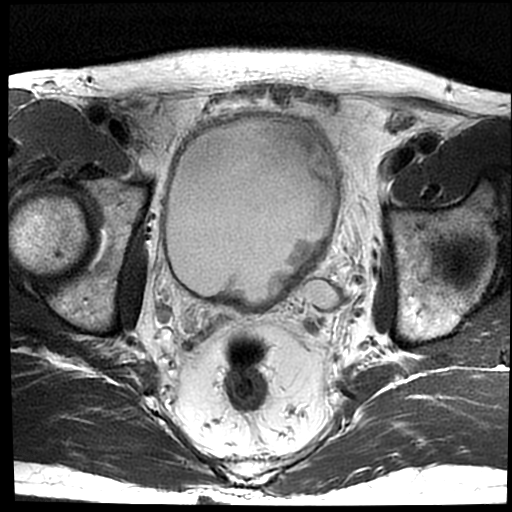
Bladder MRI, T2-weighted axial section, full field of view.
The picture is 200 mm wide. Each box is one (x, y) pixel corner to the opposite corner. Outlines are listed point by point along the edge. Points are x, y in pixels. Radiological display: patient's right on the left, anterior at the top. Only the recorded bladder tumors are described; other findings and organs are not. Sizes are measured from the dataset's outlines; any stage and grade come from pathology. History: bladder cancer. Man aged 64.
Tumor area 1 occupies outline 275,272 282,275 294,275 294,277 284,289 253,308 245,308 226,296 216,294 228,279 234,275 236,277 236,286 243,288 245,293 252,299 254,300 259,296 266,297 268,295 269,281.
Tumor area 2 occupies outline 298,239 303,239 308,243 322,241 324,246 293,271 292,265 287,262 291,248.
Two tumor areas are recorded; sizes are in this plane. Area 1: 3.2 x 1.5 cm. Area 2: 1.7 x 0.9 cm on the patient's left.
Pathology result: pT2, invading muscle; high grade.